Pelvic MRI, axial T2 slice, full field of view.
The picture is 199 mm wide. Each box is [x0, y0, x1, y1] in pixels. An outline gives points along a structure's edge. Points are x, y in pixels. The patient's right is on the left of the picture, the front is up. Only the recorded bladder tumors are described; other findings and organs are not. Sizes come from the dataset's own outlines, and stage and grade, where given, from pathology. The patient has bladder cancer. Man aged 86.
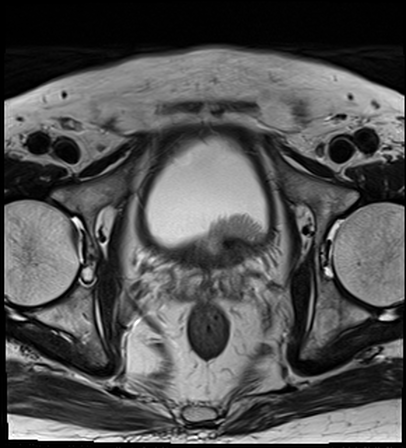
A bladder mass is seen to the patient's left of the midline; it measures 30 x 19 mm on this slice. Its largest section is on another slice.
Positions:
- Bladder mass: outline 226,213 249,214 261,224 261,230 265,233 265,235 258,241 248,241 237,235 227,237 223,241 219,252 210,251 207,245 207,233 210,226 219,219 219,216 223,216